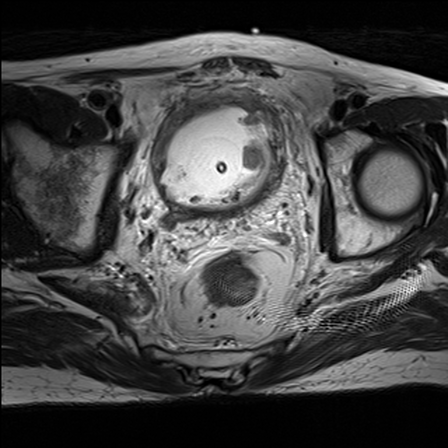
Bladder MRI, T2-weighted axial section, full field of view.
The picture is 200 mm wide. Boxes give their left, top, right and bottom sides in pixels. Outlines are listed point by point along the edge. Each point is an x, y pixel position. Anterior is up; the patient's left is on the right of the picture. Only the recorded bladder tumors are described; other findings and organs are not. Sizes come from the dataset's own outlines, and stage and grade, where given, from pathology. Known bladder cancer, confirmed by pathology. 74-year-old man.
Structures:
- Tumor area 1: box left=242, top=139, right=262, bottom=167
- Tumor area 2: box left=238, top=109, right=265, bottom=126
Two tumor areas are recorded; sizes are in this plane. Area 1: 14 x 11 mm, largest section on another slice. Area 2: 13 x 7 mm, largest section on another slice.